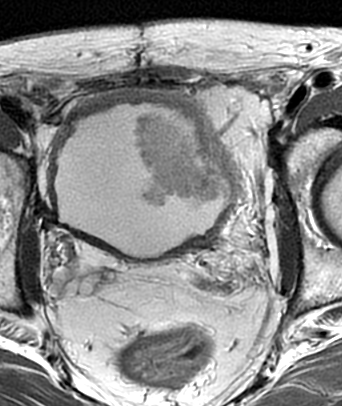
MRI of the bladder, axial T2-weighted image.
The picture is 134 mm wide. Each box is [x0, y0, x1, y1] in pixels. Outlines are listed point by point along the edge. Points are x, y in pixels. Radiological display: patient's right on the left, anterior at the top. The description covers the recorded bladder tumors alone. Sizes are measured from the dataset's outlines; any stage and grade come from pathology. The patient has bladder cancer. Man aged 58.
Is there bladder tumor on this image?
A bladder tumor is seen; it measures 47 x 33 mm on this slice.
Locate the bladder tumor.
Box [137, 113, 228, 206].
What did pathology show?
On pathology this was muscle-invasive (T2, invading muscle) and high grade.